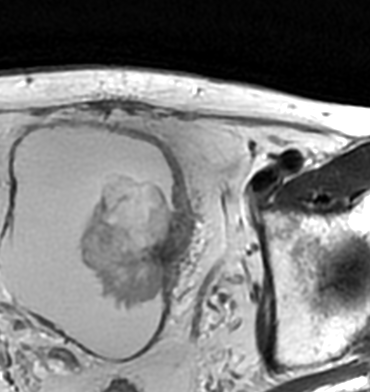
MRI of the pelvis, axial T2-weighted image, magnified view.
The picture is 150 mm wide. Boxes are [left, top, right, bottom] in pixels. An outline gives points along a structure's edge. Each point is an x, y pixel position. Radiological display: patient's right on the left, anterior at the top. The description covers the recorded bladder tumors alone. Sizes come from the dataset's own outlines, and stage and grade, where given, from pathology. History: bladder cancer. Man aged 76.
There is a mass, 55 x 46 mm on this image.
The mass occupies outline 111,174 129,177 139,186 155,182 167,207 184,220 191,233 175,262 177,281 172,290 165,295 160,285 129,307 125,298 116,307 111,295 103,295 97,272 84,262 82,255 84,233 101,201 103,184.
Pathology recorded a high-grade, muscle-invasive tumor (pT2).